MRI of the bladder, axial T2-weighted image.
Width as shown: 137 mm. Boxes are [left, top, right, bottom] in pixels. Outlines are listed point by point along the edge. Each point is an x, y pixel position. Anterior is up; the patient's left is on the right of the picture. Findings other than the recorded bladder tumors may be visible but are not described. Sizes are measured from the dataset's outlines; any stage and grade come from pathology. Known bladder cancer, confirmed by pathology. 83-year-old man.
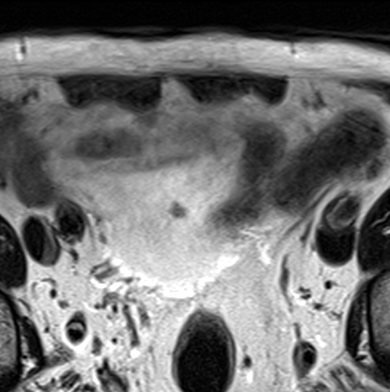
A bladder tumor measures 8 x 7 mm in this plane.
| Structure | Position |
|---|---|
| bladder tumor | box [166, 200, 188, 218] |
Recorded pathology: non-muscle-invasive, Ta.